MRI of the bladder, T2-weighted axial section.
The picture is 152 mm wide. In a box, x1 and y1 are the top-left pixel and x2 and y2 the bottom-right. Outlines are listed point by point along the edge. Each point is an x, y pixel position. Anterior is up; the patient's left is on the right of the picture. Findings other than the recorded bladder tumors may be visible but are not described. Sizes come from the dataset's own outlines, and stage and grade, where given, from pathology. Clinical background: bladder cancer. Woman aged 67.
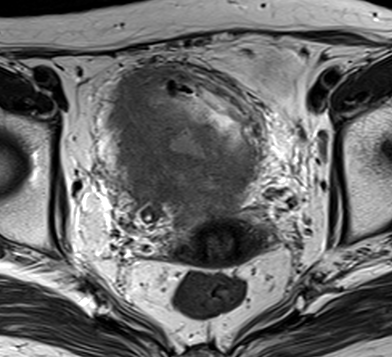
The bladder mass occupies outline 147,63 174,65 185,74 172,74 163,84 171,92 196,97 224,122 235,116 248,124 254,176 238,211 185,227 167,222 161,212 155,225 137,221 147,204 118,182 105,118 116,76 131,65.
A bladder mass is seen; it measures 7.2 x 5.8 cm on this slice.
Recorded pathology: muscle-invasive, T4.